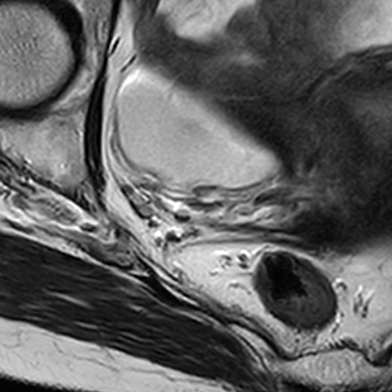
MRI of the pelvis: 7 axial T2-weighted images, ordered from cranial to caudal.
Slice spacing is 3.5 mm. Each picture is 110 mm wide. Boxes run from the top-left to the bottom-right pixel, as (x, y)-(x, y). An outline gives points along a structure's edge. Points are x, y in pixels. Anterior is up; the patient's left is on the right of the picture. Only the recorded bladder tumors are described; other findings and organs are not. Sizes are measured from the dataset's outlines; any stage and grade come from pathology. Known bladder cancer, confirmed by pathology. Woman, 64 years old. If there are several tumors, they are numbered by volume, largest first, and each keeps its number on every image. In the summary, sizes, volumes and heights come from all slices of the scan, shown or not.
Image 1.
The slice passes just above the recorded tumor.
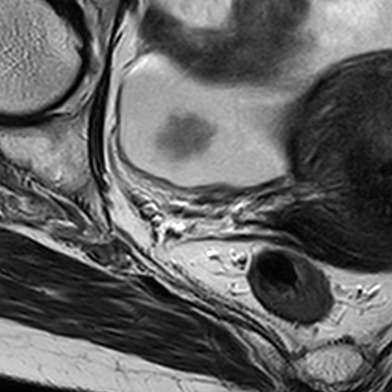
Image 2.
A bladder tumor on the patient's right measures 20 x 14 mm in this plane. This slice lies above its largest section. Position: bladder tumor box (150, 111)-(216, 157).
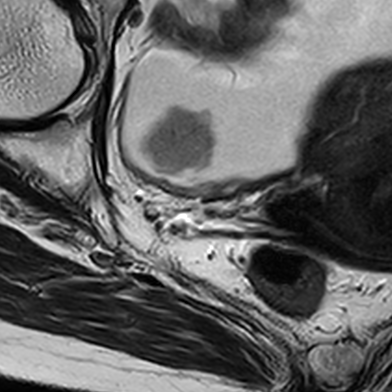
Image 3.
A bladder tumor is seen to the patient's right of the midline; it measures 23 x 21 mm on this slice. Position: bladder tumor box (139, 104)-(212, 173).
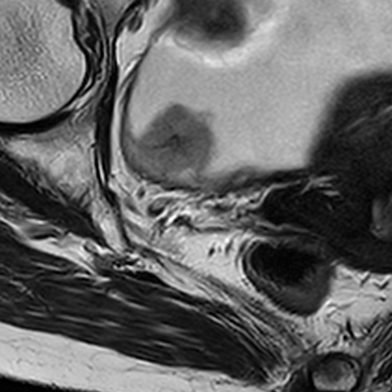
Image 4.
There is a bladder tumor to the patient's right of the midline, 26 x 22 mm on this image. Position: bladder tumor box (122, 104)-(214, 179).
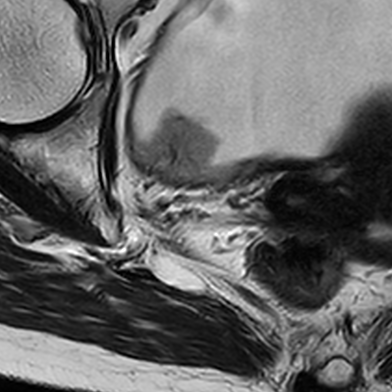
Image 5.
A bladder tumor is seen on the patient's right; it measures 27 x 21 mm on this slice. Position: bladder tumor box (130, 108)-(225, 177).
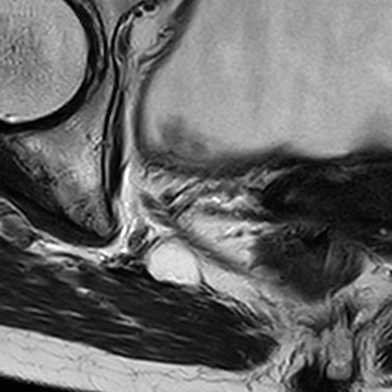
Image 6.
There is a bladder tumor to the patient's right of the midline, 18 x 15 mm on this image. Its largest section is on another slice. Position: bladder tumor box (152, 113)-(214, 159).
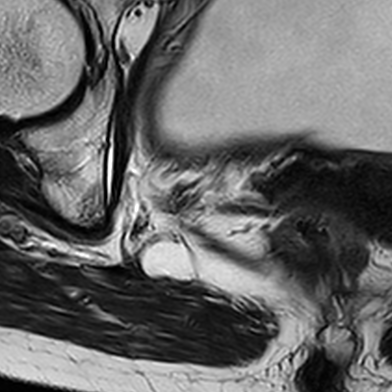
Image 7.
The slice passes just below the recorded tumor.
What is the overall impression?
A single bladder tumor is recorded. The tumor: 26 x 22 x 18 mm to the patient's right of the midline, about 5 mL; largest cross-section at or near image 4. Pathology: non-muscle-invasive bladder cancer, pT1, high grade.